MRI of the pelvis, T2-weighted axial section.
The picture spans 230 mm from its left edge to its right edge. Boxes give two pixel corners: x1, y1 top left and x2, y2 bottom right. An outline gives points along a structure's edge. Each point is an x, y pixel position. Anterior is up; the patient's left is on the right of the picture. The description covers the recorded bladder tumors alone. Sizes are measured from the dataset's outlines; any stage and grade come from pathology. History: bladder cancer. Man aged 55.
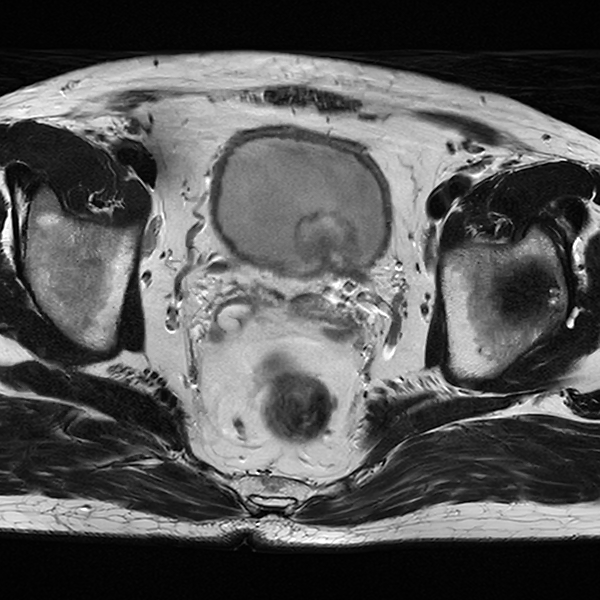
There is a bladder mass, 30 x 22 mm on this image.
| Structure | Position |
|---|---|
| bladder mass | box x1=291 y1=211 x2=363 y2=261 |
Pathology recorded a high-grade, non-muscle-invasive tumor (pTa).